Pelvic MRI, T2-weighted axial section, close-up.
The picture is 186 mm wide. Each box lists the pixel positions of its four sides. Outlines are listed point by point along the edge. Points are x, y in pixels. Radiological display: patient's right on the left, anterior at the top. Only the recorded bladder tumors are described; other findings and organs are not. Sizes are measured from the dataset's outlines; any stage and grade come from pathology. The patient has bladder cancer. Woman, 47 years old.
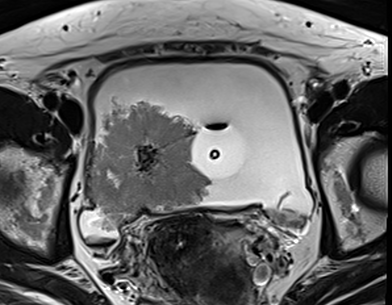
Two tumor areas are recorded; sizes are in this plane. Area 1: 70 x 68 mm mainly to the patient's right of the midline. Area 2: 22 x 19 mm to the patient's left of the midline.
Structures:
- Tumor area 1: outline (113, 95) (126, 105) (154, 103) (200, 128) (192, 158) (212, 182) (207, 187) (209, 199) (166, 211) (151, 211) (144, 204) (113, 230) (92, 225) (96, 200) (90, 178) (101, 115) (111, 107)
- Tumor area 2: outline (288, 188) (290, 188) (290, 195) (282, 200) (282, 205) (287, 209) (295, 212) (305, 212) (308, 215) (308, 218) (305, 220) (301, 229) (295, 229) (291, 226) (280, 226) (276, 224) (275, 218) (270, 213) (265, 212) (266, 207) (268, 204) (274, 204) (278, 200) (279, 195)
On pathology this was non-muscle-invasive (Ta, non-invasive papillary carcinoma) and low grade.